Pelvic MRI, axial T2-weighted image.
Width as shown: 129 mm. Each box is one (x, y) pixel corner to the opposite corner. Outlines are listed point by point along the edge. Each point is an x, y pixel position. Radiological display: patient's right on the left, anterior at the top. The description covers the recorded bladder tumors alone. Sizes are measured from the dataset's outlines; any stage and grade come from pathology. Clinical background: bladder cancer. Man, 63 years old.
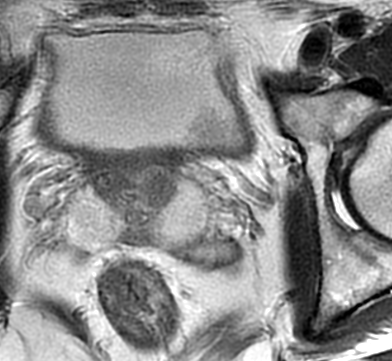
There is a tumor on the patient's left, 22 x 15 mm on this image.
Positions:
- Tumor: outline 200,104 212,104 228,116 232,116 238,123 247,144 245,147 191,147 184,145 180,141 183,130 191,114
Pathology recorded a high-grade, non-muscle-invasive tumor (pTa).